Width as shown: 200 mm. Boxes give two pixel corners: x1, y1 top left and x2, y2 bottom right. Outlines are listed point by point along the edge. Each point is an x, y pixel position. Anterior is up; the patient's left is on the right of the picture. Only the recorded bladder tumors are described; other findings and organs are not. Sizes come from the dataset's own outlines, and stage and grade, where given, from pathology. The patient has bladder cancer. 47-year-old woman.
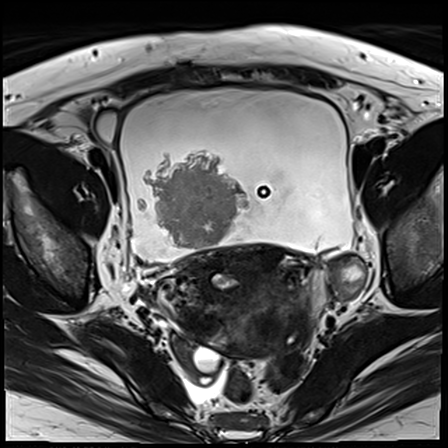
MRI of the bladder, axial T2-weighted image, whole slice.
Two tumor areas are recorded; sizes are in this plane. Area 1: 53 x 49 mm. Area 2: 5 x 4 mm on the patient's right.
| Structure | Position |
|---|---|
| tumor area 1 | box x1=143 y1=147 x2=254 y2=251 |
| tumor area 2 | box x1=137 y1=200 x2=145 y2=210 |
Pathology: non-muscle-invasive bladder cancer, pTa, low grade.